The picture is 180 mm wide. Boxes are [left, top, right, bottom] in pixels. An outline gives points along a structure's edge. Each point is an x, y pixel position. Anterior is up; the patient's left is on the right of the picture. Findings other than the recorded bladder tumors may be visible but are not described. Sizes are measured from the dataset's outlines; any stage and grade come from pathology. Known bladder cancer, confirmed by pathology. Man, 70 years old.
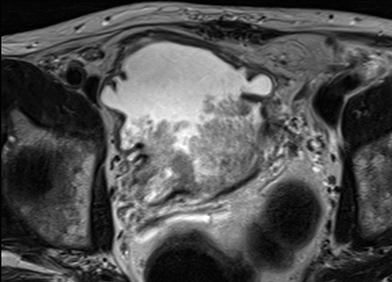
MRI of the bladder, axial T2-weighted image, close-up.
Findings: A tumor is seen; it measures 6.8 x 5.4 cm on this slice.
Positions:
- Tumor: outline 226,93 250,102 264,121 253,169 211,196 197,198 177,189 145,204 135,186 150,155 137,151 129,156 144,143 139,140 122,148 124,126 144,112 154,118 190,121 178,133 185,135 193,129 204,94
Recorded pathology: non-muscle-invasive, Ta.